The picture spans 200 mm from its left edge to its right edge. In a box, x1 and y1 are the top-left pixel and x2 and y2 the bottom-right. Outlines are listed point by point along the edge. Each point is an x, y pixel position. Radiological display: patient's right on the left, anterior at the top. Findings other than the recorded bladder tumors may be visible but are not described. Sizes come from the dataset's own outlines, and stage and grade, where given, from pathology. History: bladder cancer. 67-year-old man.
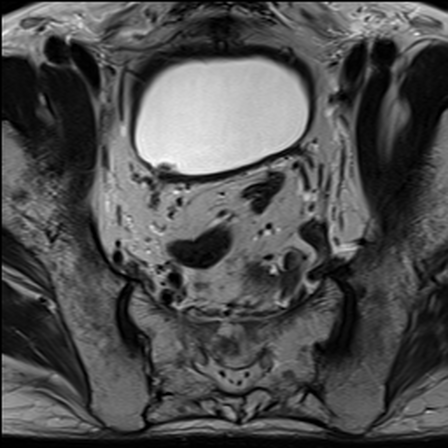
Pelvic MRI, oblique axial T2-weighted image, full field of view.
A mass is seen to the patient's right of the midline; it measures 11 x 6 mm on this slice. Its largest section is on another slice.
Mass: box x1=156 y1=161 x2=179 y2=172.